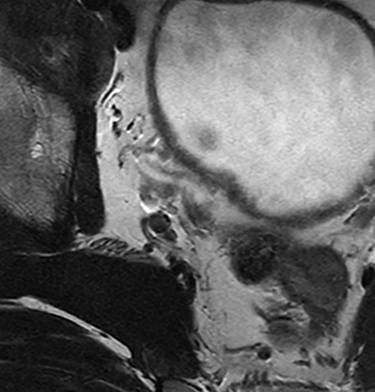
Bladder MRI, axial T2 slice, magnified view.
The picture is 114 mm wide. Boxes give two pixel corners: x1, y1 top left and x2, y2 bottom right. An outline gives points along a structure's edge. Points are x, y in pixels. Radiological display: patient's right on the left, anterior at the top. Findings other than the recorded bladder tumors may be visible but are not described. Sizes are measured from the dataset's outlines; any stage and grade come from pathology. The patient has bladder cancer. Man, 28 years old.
There is a mass to the patient's right of the midline, 11 x 9 mm on this image. Its largest section is on another slice.
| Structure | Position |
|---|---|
| mass | box x1=190 y1=120 x2=219 y2=150 |